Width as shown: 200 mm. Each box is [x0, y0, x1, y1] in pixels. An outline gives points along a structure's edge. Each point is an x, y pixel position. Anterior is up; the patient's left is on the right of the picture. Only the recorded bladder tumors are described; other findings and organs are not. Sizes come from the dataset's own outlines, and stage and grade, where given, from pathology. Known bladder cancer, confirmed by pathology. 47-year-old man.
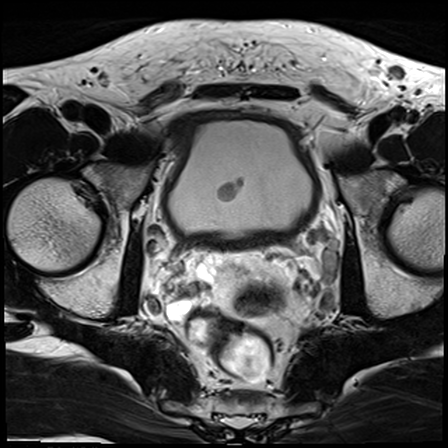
Bladder MRI, oblique axial T2 slice, full field of view.
The bladder mass lies at box [216, 176, 244, 202].
A bladder mass is seen; it measures 1.6 x 0.9 cm on this slice.
On pathology this was non-muscle-invasive (Ta, non-invasive papillary carcinoma) and low grade.